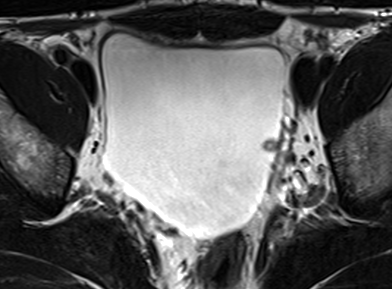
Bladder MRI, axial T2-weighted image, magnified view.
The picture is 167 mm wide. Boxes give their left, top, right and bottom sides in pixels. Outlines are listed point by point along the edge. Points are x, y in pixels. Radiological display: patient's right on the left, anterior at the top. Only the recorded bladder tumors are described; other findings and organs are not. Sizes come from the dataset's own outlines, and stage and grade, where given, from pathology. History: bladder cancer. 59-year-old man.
Findings: A tumor on the patient's left measures 8 x 7 mm in this plane. This slice lies above its largest section.
Structures:
- Tumor: box left=261, top=138, right=276, bottom=152